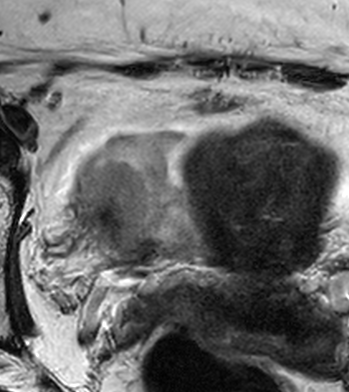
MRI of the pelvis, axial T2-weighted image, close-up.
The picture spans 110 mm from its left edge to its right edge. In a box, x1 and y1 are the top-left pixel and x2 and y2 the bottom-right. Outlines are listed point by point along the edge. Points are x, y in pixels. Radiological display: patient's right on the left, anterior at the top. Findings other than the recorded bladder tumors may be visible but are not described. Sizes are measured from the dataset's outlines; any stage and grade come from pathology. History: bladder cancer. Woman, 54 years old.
A tumor on the patient's right measures 3.4 x 2.7 cm in this plane.
The tumor is seen at outline 119,161 136,169 154,204 151,220 157,230 149,248 136,255 95,247 70,209 78,171.
Recorded pathology: muscle-invasive, T2.